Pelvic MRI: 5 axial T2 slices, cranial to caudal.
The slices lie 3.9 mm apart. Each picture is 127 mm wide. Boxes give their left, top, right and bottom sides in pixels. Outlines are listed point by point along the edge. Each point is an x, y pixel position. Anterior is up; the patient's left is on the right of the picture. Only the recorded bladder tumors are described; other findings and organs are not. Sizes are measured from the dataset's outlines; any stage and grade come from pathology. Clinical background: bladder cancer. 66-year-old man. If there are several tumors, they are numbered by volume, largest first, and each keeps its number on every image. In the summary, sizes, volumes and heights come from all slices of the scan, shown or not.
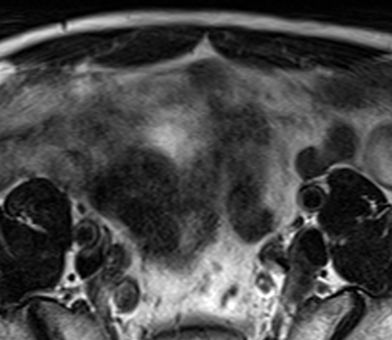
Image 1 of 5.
The slice passes just above the recorded tumor.
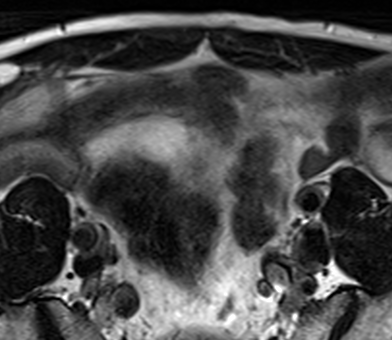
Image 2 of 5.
A bladder mass is seen; it measures 9 x 8 mm on this slice. Its largest section is on another slice. Position: bladder mass box left=189, top=157, right=212, bottom=183.
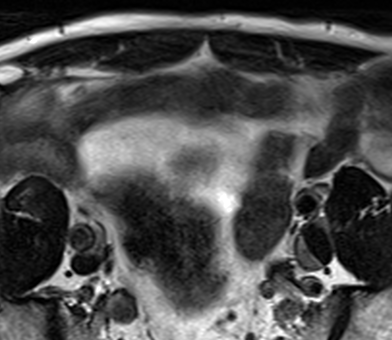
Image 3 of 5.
A bladder mass is seen; it measures 1.9 x 1.6 cm on this slice. Position: bladder mass box left=166, top=143, right=225, bottom=187.
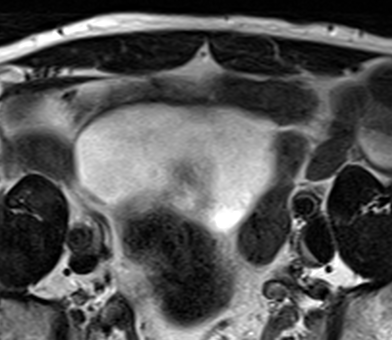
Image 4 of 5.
A bladder mass is seen; it measures 1.9 x 1.3 cm on this slice. Position: bladder mass box left=159, top=157, right=217, bottom=194.
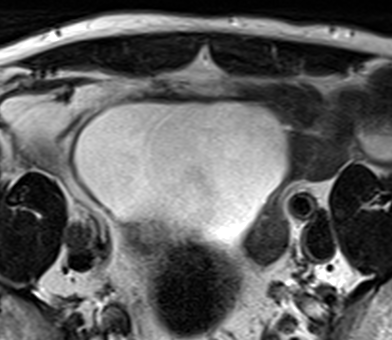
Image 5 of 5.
The slice passes just below the recorded tumor.
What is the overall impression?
- There is one recorded bladder tumor.
- The tumor: 1.9 x 1.6 cm; largest cross-section at or near image 3.
- Recorded pathology: non-muscle-invasive, Ta.